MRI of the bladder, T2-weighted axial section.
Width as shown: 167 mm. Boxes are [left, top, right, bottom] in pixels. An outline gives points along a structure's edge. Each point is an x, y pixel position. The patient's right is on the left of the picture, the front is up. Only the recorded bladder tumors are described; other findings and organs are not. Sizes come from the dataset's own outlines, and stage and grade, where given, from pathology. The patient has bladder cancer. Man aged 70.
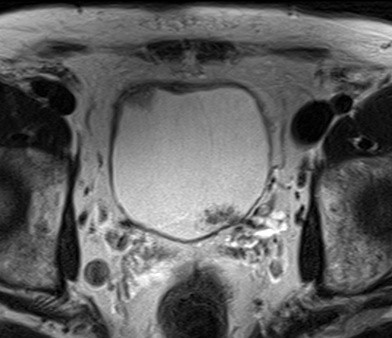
Tumor area 1: outline 231,203 235,204 234,209 238,210 240,215 243,215 240,222 235,224 228,224 227,221 224,221 222,224 204,222 207,216 204,209 213,206 218,207.
Tumor area 2: outline 152,88 157,90 155,106 146,109 135,107 130,103 124,103 138,93.
Two tumor areas are recorded; sizes are in this plane. Area 1: 17 x 11 mm. Area 2: 16 x 9 mm to the patient's right of the midline.
Pathology, the same for each: non-muscle-invasive, pTa, high grade.